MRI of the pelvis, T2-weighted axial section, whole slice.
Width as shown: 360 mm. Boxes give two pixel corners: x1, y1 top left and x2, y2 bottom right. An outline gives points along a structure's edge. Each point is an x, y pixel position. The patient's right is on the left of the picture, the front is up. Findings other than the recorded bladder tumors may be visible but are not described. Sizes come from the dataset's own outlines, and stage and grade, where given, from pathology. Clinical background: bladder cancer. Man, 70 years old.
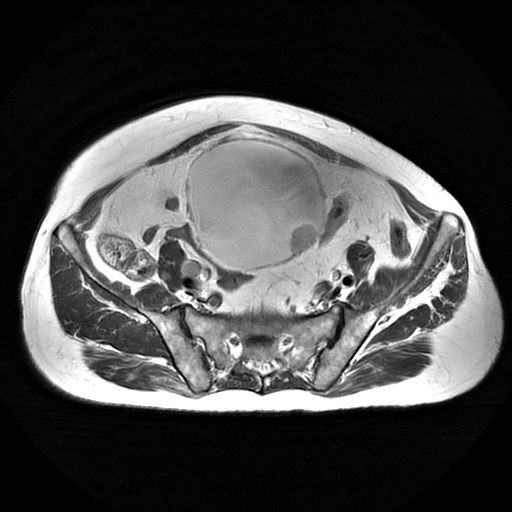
Findings: A mass on the patient's left measures 24 x 19 mm in this plane.
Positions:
- Mass: outline 300,225 312,225 319,236 315,245 294,253 290,246 292,234 293,230
Recorded pathology: non-muscle-invasive, T1.